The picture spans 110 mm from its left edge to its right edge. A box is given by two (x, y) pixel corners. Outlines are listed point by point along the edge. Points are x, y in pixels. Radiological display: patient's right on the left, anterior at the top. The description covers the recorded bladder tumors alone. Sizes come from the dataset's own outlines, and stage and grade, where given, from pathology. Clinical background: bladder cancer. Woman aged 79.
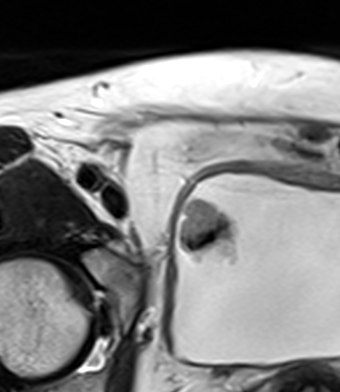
Pelvic MRI, axial T2 slice, magnified view.
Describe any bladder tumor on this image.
A bladder tumor is seen on the patient's right; it measures 2.2 x 1.9 cm on this slice.
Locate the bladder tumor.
Box (179, 197)-(241, 259).
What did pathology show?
Pathology result: pT1, invading subepithelial connective tissue; high grade.